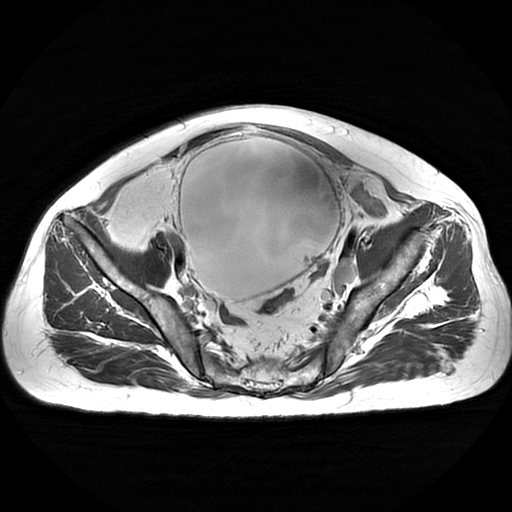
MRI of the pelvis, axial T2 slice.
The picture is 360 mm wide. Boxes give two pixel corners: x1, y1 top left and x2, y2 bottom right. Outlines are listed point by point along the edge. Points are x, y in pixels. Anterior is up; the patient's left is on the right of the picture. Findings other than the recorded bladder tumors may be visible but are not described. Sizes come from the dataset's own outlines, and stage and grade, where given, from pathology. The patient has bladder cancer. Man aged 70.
There are two recorded tumor areas on this image, sized in this plane. Area 1: 6 x 4 mm to the patient's left of the midline, above its largest section. Area 2: 4 x 4 mm to the patient's left of the midline.
Tumor area 1 occupies box x1=304 y1=256 x2=309 y2=263.
Tumor area 2: box x1=310 y1=257 x2=315 y2=261.